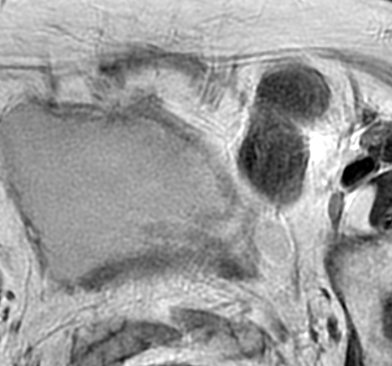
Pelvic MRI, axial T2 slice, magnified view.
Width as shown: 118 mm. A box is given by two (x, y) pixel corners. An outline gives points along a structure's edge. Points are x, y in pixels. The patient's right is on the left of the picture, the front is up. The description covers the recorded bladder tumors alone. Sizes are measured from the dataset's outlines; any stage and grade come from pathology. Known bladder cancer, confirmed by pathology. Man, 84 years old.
A tumor measures 2.5 x 1.0 cm in this plane.
Tumor: outline (156, 219) (185, 219) (220, 239) (220, 244) (214, 246) (167, 246) (159, 242) (153, 245) (141, 232) (149, 222).
On pathology this was non-muscle-invasive (T1, invading subepithelial connective tissue) and high grade.